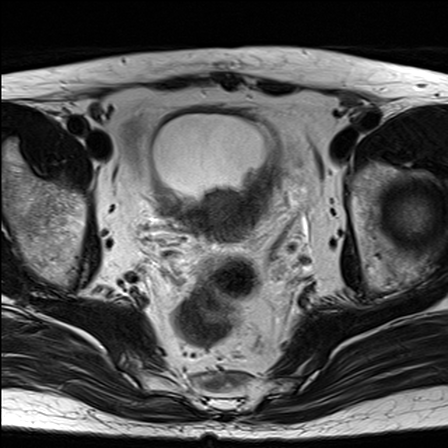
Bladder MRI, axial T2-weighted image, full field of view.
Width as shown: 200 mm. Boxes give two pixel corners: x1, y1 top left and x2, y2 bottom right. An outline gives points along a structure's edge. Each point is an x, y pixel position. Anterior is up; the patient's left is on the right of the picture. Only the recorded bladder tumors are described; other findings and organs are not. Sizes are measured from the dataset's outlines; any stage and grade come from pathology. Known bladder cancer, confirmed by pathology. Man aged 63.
A tumor measures 6.5 x 3.6 cm in this plane.
Positions:
- Tumor: outline 266,160 291,170 282,178 283,186 273,191 266,212 244,240 209,241 203,231 186,226 171,214 156,214 154,196 163,184 178,193 191,193 199,199 206,188 213,188 216,184 240,188 248,165 256,170
On pathology this was muscle-invasive (T2, invading muscle) and high grade.